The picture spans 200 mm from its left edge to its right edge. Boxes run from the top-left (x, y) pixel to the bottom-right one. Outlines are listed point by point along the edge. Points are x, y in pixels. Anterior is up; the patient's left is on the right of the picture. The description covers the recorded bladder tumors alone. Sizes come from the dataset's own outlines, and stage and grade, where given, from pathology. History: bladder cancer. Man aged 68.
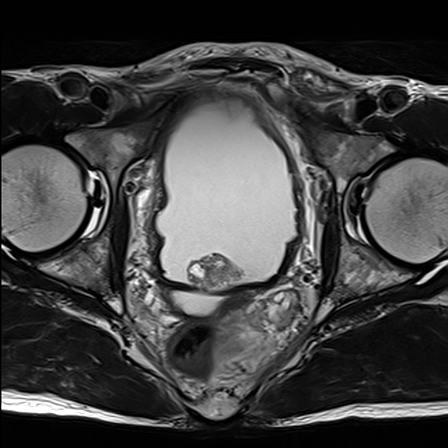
Bladder MRI, axial T2 slice, full field of view.
The bladder mass lies at outline 207,252 224,255 245,270 237,280 224,289 203,289 195,286 186,279 188,263 192,259 199,259 203,254.
There is a bladder mass, 2.7 x 1.8 cm on this image.
Pathology: non-muscle-invasive bladder cancer, pTa, low grade.